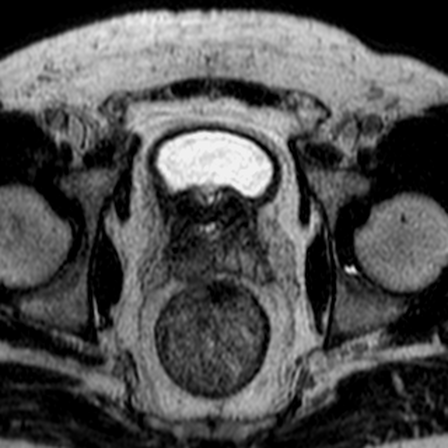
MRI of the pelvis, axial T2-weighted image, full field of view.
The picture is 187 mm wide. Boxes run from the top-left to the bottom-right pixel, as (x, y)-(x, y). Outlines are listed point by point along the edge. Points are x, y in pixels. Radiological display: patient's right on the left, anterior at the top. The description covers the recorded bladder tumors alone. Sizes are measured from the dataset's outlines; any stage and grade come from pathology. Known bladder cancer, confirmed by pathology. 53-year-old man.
A bladder tumor measures 9 x 6 mm in this plane.
[{"name": "bladder tumor", "at": "box (202, 179)-(213, 199)"}]
Pathology: non-muscle-invasive bladder cancer, pTa, low grade.